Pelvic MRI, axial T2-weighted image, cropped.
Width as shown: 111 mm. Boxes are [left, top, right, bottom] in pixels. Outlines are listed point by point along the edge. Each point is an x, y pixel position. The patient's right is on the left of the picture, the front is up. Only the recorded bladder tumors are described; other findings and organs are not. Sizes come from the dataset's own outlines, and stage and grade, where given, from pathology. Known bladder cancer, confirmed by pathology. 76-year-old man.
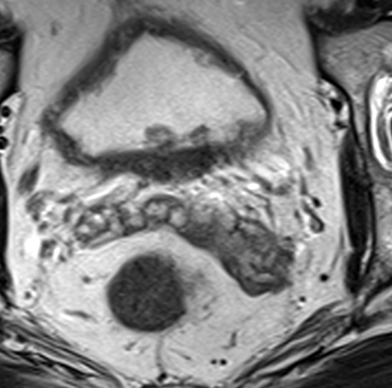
Findings: A mass is seen; it measures 1.9 x 0.9 cm on this slice.
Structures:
- Mass: outline 197,124 206,124 208,137 197,135 186,142 177,142 164,133 157,133 155,135 157,144 153,146 144,140 144,129 148,126 166,126 177,137 186,137
Pathology: muscle-invasive bladder cancer, pT2, high grade.